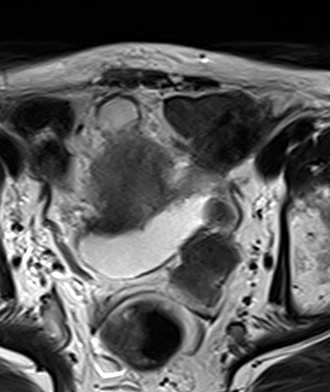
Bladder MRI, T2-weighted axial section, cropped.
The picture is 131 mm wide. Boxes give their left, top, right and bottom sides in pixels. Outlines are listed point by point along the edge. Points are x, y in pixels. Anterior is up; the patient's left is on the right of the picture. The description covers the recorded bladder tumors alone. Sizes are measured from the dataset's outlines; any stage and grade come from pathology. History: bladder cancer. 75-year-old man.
A mass measures 48 x 34 mm in this plane.
Mass: outline (130, 133) (178, 154) (171, 178) (175, 197) (133, 233) (101, 237) (85, 225) (92, 199) (88, 170) (111, 144).
Pathology recorded a high-grade, muscle-invasive tumor (pT3).